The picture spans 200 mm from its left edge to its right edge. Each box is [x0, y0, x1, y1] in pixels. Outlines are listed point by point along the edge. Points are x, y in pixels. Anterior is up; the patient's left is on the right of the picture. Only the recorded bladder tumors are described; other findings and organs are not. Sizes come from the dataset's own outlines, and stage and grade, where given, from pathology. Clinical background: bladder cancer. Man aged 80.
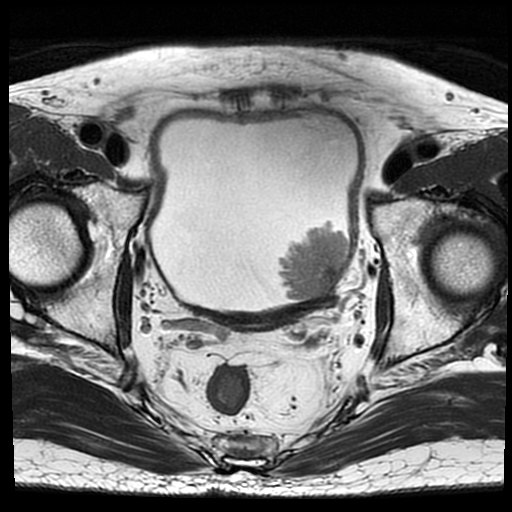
MRI of the pelvis, axial T2-weighted image, full field of view.
A bladder mass is seen on the patient's left; it measures 36 x 24 mm on this slice.
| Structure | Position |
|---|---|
| bladder mass | box [276, 220, 349, 299] |
Pathology recorded a low-grade, non-muscle-invasive tumor (pTa).